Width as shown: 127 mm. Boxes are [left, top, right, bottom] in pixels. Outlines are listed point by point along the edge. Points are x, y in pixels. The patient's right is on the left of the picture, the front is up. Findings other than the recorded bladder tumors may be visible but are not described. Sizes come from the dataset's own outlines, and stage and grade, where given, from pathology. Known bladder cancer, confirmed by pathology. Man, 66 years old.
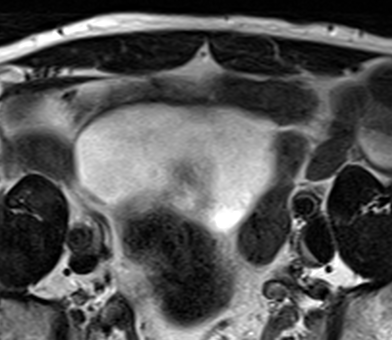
MRI of the bladder, T2-weighted axial section.
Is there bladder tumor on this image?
A bladder mass is seen; it measures 1.9 x 1.3 cm on this slice.
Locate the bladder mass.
Box [159, 157, 217, 194].
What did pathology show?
Recorded pathology: non-muscle-invasive, Ta.